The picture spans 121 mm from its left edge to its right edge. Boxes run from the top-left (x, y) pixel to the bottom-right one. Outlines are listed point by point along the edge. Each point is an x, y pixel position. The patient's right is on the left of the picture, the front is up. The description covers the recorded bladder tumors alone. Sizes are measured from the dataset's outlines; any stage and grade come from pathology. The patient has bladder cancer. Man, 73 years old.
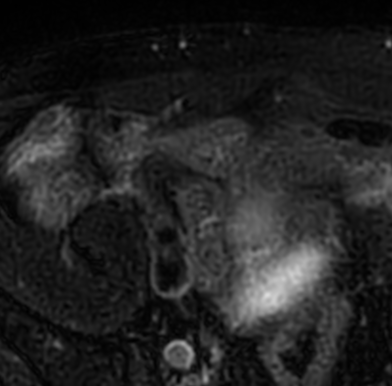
MRI of the pelvis, axial T2 slice, magnified view.
A mass measures 2.1 x 1.9 cm in this plane. Its largest section is on another slice.
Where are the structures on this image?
The mass occupies outline 242,199 273,206 279,212 277,231 280,246 261,244 261,256 235,260 227,246 227,221 246,200.